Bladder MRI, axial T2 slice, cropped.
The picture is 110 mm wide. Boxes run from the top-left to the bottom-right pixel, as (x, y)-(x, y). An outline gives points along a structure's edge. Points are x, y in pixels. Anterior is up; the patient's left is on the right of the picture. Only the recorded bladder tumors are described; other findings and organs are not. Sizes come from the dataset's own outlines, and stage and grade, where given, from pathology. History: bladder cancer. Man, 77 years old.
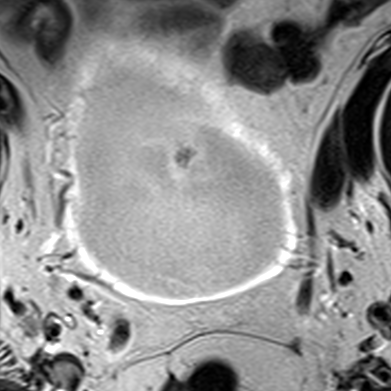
There is a tumor, 8 x 7 mm on this image. Its largest section is on another slice.
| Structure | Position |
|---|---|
| tumor | box (172, 143)-(197, 166) |